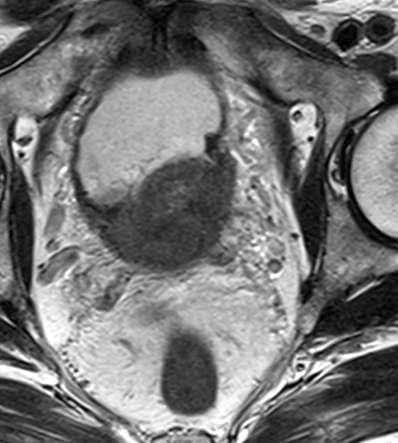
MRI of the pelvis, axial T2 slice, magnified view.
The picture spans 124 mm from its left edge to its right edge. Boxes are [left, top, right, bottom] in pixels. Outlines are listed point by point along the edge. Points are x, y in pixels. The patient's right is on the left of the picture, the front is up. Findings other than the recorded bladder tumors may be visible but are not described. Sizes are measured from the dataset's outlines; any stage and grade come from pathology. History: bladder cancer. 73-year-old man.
Findings: There is a bladder tumor, 50 x 32 mm on this image.
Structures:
- Bladder tumor: outline 199,155 229,155 236,173 223,223 205,252 174,269 150,272 101,245 89,205 103,204 174,162
Pathology recorded a high-grade, muscle-invasive tumor (pT3).